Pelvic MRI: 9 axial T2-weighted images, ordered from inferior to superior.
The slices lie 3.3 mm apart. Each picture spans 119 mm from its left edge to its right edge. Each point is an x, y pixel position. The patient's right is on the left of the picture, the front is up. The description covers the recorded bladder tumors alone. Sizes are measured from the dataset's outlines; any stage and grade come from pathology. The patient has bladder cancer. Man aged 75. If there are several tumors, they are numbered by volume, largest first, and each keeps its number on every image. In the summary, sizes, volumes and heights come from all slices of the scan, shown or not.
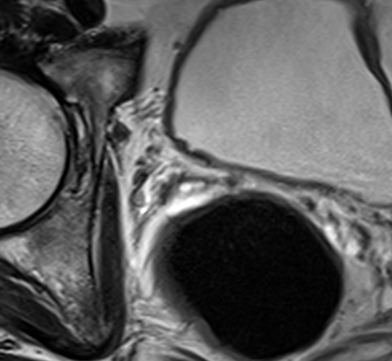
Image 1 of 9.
The slice passes just below the recorded tumor.
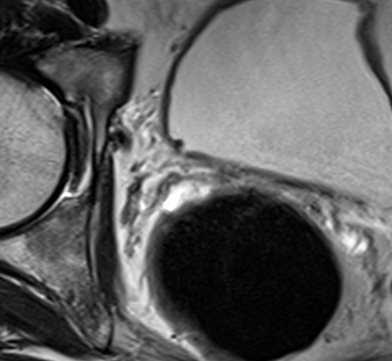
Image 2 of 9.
A bladder tumor is seen to the patient's right of the midline; it measures 4 x 3 mm on this slice. Its largest section is on another slice. Position: bladder tumor (179, 142).
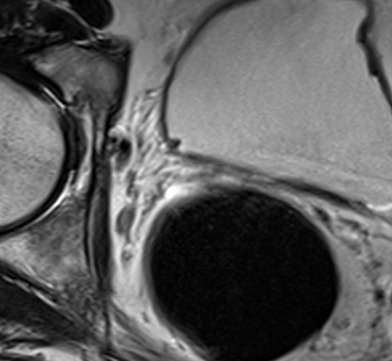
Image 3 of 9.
There is a bladder tumor to the patient's right of the midline, 4 x 4 mm on this image. It is larger on other slices. Position: bladder tumor (175, 142).
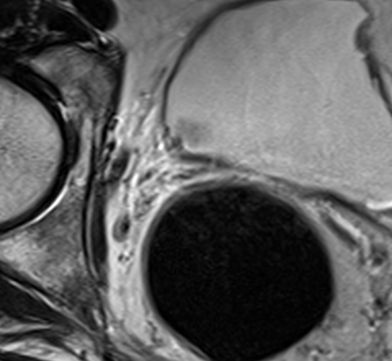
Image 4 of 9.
A bladder tumor on the patient's right measures 13 x 11 mm in this plane. Position: bladder tumor (191, 132).
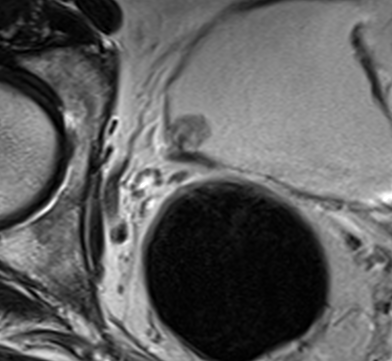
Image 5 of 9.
There is a bladder tumor to the patient's right of the midline, 14 x 13 mm on this image. Position: bladder tumor (187, 132).
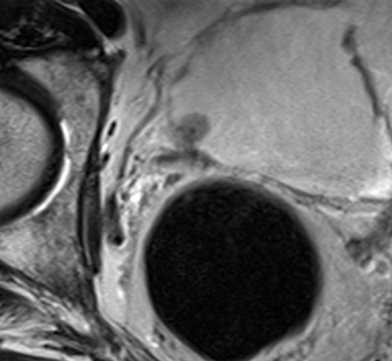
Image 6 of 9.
There is a bladder tumor to the patient's right of the midline, 12 x 12 mm on this image. Position: bladder tumor (194, 126).
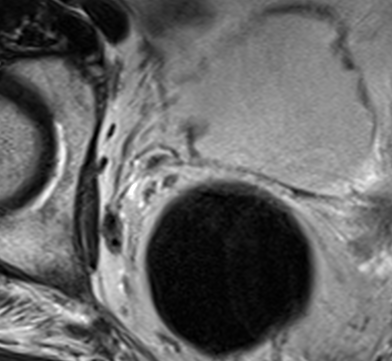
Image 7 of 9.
There is a bladder tumor to the patient's right of the midline, 11 x 9 mm on this image. Position: bladder tumor (194, 128).
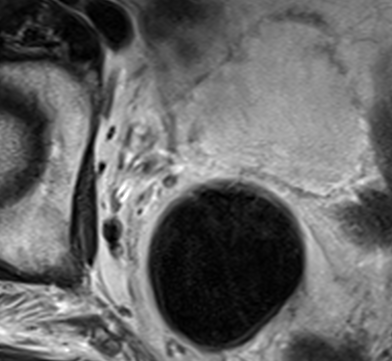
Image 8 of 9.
A bladder tumor is seen on the patient's right; it measures 7 x 6 mm on this slice. Its largest section is on another slice. Position: bladder tumor (196, 132).
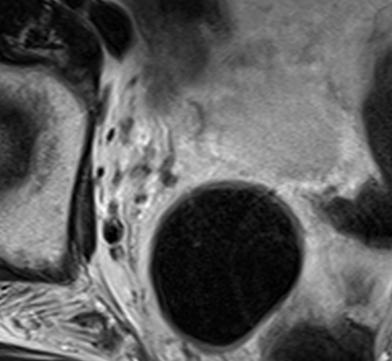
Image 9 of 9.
This image lies above the recorded tumor.
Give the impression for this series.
There is one recorded bladder tumor. The tumor: 14 x 13 x 23 mm to the patient's right of the midline; largest cross-section at or near image 5. On pathology this was non-muscle-invasive (Ta, non-invasive papillary carcinoma) and high grade.